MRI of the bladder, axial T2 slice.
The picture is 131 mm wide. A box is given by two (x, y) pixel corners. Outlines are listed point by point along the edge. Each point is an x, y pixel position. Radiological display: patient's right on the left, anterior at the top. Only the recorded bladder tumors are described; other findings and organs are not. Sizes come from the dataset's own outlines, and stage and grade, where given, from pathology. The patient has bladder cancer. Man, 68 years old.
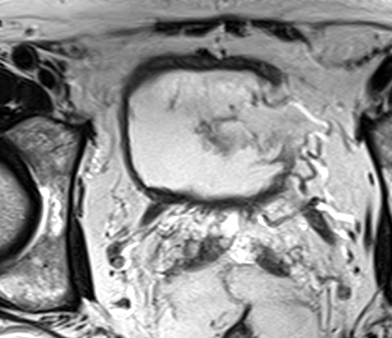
There is a bladder tumor, 21 x 12 mm on this image.
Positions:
- Bladder tumor: box (194, 116)-(251, 158)
Pathology result: pTa, non-invasive papillary carcinoma; high grade.